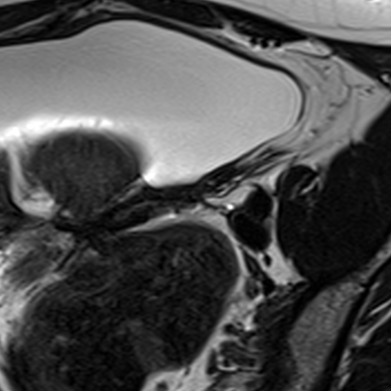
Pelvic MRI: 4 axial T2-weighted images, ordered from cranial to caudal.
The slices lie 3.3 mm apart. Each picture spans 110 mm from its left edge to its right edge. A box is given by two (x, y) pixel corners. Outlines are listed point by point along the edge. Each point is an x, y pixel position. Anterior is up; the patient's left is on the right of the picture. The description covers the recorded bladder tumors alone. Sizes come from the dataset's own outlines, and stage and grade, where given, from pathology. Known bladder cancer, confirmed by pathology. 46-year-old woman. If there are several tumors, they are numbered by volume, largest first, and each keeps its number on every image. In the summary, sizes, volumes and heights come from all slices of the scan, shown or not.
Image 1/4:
The slice passes just above the recorded tumor.
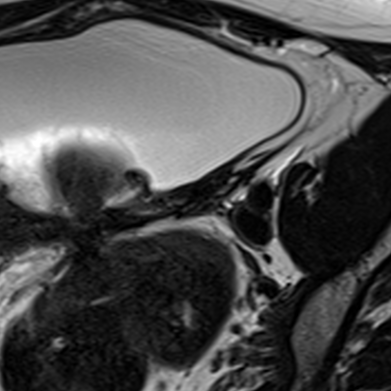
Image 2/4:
There is a tumor, 1.1 x 0.7 cm on this image. Position: tumor box (125, 167)-(153, 199).
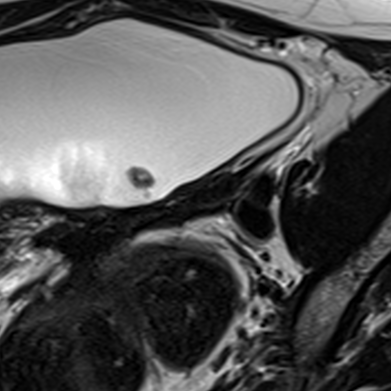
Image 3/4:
A tumor is seen; it measures 1.2 x 0.8 cm on this slice. Position: tumor box (125, 165)-(155, 202).
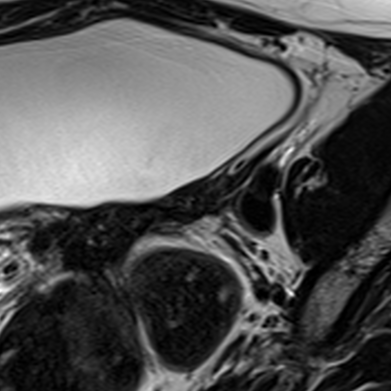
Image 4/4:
This image lies below the recorded tumor.
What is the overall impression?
- There is one recorded bladder tumor.
- The tumor: 1.2 x 0.8 cm; largest cross-section at or near image 3.
- Pathology: non-muscle-invasive bladder cancer, pTa, low grade.